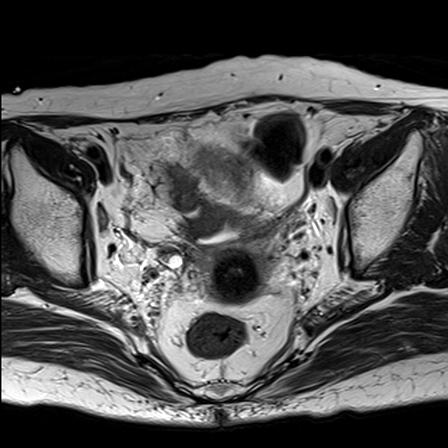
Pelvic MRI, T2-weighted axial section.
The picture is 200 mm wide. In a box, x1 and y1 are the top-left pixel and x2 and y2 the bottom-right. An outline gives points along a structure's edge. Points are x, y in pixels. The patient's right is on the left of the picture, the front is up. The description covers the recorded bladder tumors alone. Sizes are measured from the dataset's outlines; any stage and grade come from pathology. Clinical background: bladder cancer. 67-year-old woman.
Findings: A mass measures 4.0 x 2.4 cm in this plane. Its largest section is on another slice.
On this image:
- Mass: box x1=188 y1=139 x2=258 y2=208